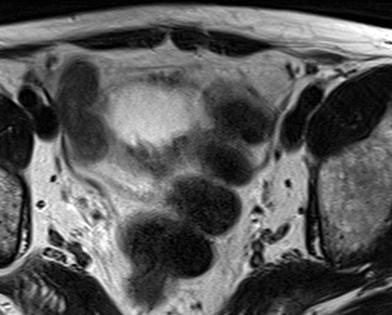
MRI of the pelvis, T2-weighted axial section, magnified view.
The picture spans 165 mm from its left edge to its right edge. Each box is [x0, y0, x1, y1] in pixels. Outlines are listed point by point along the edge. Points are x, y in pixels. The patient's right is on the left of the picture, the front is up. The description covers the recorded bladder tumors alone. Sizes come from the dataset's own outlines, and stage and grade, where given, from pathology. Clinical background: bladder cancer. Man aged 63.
There is a bladder tumor, 40 x 24 mm on this image. This slice lies above its largest section.
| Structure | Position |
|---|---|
| bladder tumor | box [126, 120, 217, 179] |